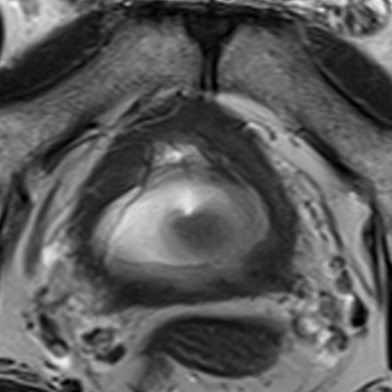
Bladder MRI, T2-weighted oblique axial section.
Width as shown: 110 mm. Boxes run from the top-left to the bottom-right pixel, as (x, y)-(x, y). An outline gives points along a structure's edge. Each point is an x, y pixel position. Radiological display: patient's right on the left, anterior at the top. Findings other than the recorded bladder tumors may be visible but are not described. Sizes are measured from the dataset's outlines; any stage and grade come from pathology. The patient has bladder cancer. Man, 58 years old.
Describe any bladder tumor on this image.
A mass is seen to the patient's left of the midline; it measures 1.5 x 1.2 cm on this slice.
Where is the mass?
Box (238, 235)-(280, 280).
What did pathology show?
On pathology this was muscle-invasive (T3, invading perivesical tissue) and high grade.